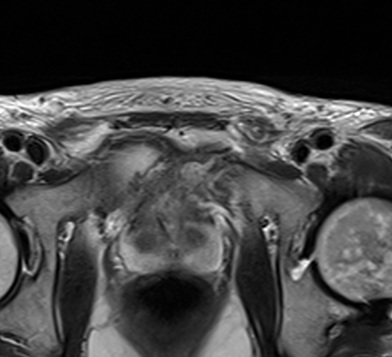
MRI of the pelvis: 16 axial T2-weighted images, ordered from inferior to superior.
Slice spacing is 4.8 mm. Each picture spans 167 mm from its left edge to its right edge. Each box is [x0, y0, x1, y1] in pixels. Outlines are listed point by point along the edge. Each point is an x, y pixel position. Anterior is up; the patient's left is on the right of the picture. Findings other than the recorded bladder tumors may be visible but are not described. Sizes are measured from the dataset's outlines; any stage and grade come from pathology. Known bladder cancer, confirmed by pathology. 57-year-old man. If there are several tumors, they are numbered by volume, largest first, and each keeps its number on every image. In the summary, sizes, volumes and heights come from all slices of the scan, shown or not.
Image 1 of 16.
The slice passes just below the recorded tumors.
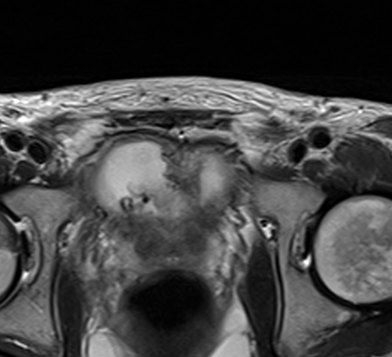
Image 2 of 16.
Tumor 1 at outline 145,138 164,140 182,148 208,147 208,152 200,166 200,196 196,205 191,205 180,212 180,215 155,214 143,192 131,191 125,185 125,180 133,180 145,189 164,187 164,159 161,147: 4.0 x 3.7 cm, larger on other slices.
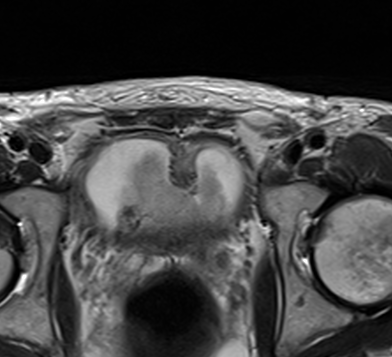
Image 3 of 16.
Tumor 1 at box [116, 132, 232, 233]: 5.8 x 5.2 cm.
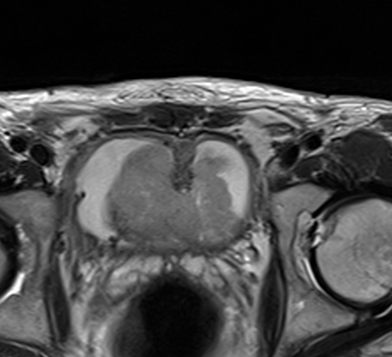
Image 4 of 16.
Tumor 1 at box [104, 132, 246, 249]: 6.2 x 6.0 cm.
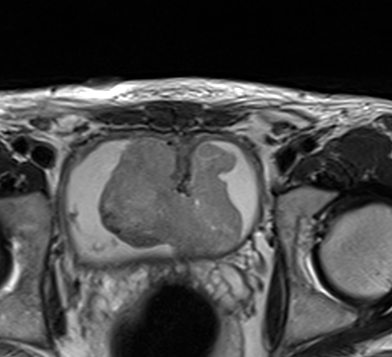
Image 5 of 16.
Tumor 1 at box [97, 132, 242, 256]: 6.9 x 6.2 cm.
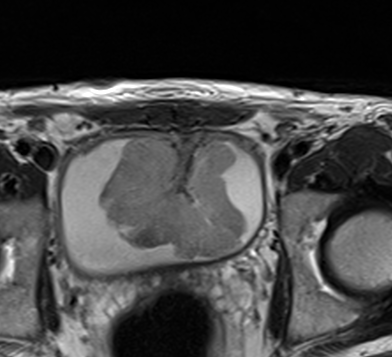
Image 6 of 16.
Tumor 1 at box [99, 132, 244, 256]: 6.9 x 5.9 cm.
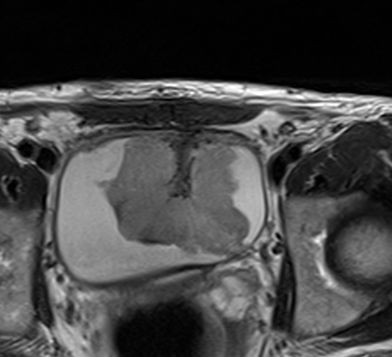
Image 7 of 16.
Tumor 1 at box [93, 132, 253, 256]: 7.4 x 6.6 cm.
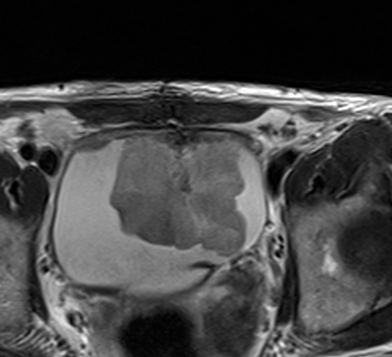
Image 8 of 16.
Tumor 1 at box [109, 132, 247, 256]: 7.3 x 6.6 cm.
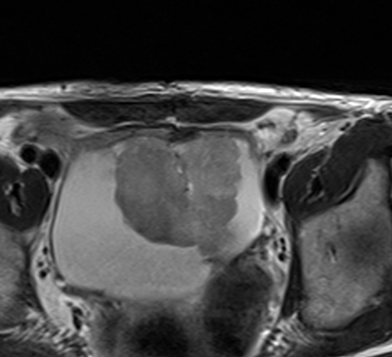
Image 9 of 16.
Tumor 1 at box [109, 132, 240, 255]: 6.8 x 6.0 cm.
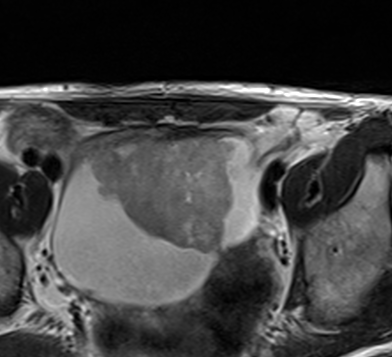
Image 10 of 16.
There are two recorded tumor areas on this image, sized in this plane. Tumor 1 at box [115, 132, 233, 251]: 6.2 x 5.5 cm. Tumor 2 at box [90, 148, 126, 196]: 2.2 x 1.8 cm to the patient's right of the midline, below its largest section.
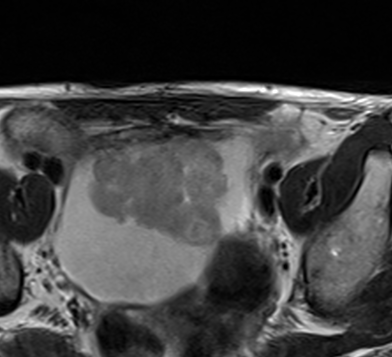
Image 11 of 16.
Two tumor areas are recorded; sizes are in this plane. Tumor 1 at box [130, 136, 228, 244]: 5.3 x 4.7 cm. Tumor 2 at box [86, 148, 152, 223]: 3.3 x 2.9 cm to the patient's right of the midline. Some of the recorded areas overlap.
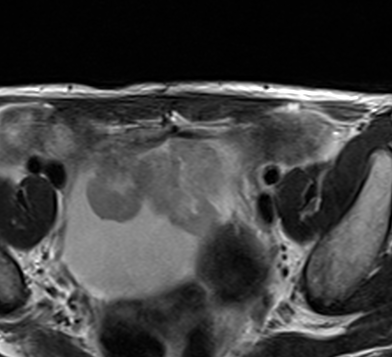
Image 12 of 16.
Two tumor areas are recorded; sizes are in this plane. Tumor 1 at box [134, 134, 228, 237]: 4.7 x 4.1 cm, above its largest section. Tumor 2 at box [85, 153, 144, 223]: 3.1 x 2.7 cm on the patient's right.
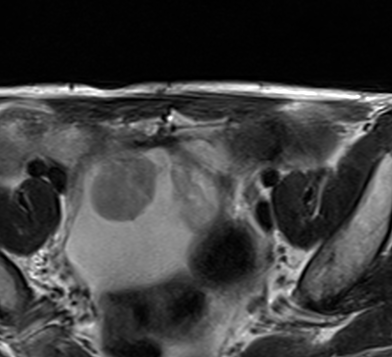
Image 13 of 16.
Two tumor areas are recorded; sizes are in this plane. Tumor 1 at box [166, 148, 219, 235]: 4.1 x 2.3 cm, larger on other slices. Tumor 2 at box [92, 148, 159, 221]: 3.5 x 3.1 cm to the patient's right of the midline.
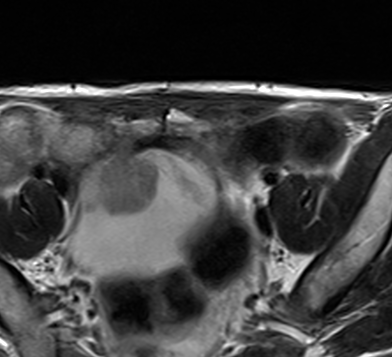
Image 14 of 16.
There are two recorded tumor areas on this image, sized in this plane. Tumor 1 at outline 166,155 171,155 177,159 189,175 205,189 210,191 212,201 215,207 214,208 200,207 180,191 173,173 166,164: 3.1 x 1.0 cm, above its largest section. Tumor 2 at box [97, 152, 159, 216]: 3.1 x 2.8 cm on the patient's right.
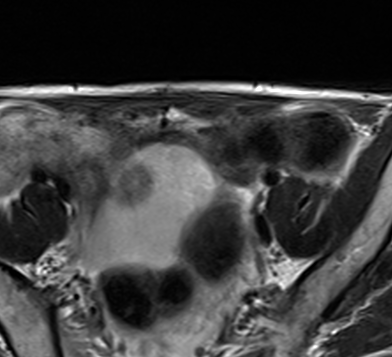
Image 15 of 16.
Tumor 2 at box [109, 166, 154, 207]: 2.1 x 1.6 cm, above its largest section.
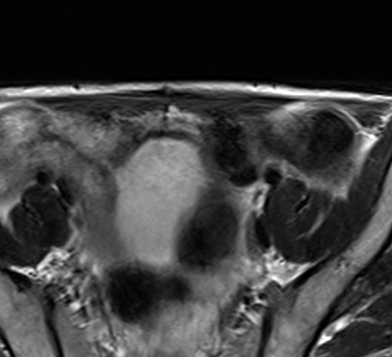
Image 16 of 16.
This image lies above the recorded tumors.
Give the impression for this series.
Two bladder tumors are recorded. Tumor 1: 7.4 x 6.6 x 6.2 cm, about 108 mL; largest cross-section at or near image 7. Tumor 2: 3.5 x 3.1 x 2.9 cm on the patient's right, about 14 mL; largest cross-section at or near image 13. Each is recorded as muscle-invasive (pT2), low grade.